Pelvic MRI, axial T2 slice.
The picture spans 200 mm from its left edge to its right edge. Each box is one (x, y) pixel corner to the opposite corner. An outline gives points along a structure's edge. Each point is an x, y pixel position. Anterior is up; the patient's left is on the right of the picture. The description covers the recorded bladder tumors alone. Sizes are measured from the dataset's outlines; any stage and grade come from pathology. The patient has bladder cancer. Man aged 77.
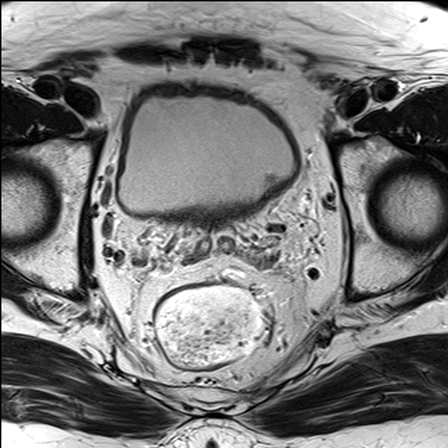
A mass is seen on the patient's left; it measures 9 x 8 mm on this slice. It is larger on other slices.
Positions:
- Mass: box (263, 172) to (280, 187)